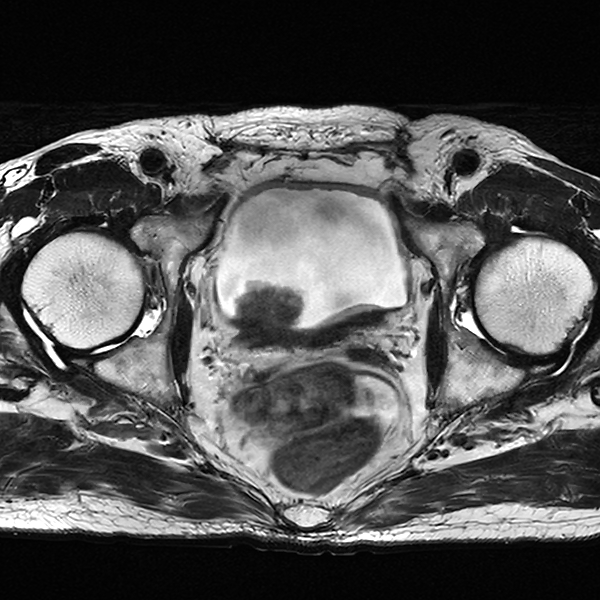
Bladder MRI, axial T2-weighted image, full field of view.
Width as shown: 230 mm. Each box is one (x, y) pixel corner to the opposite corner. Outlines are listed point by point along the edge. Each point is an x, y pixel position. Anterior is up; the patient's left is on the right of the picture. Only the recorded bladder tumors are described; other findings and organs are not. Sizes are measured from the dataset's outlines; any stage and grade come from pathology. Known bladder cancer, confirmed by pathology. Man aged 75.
There is a tumor, 28 x 21 mm on this image.
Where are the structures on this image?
The tumor lies at outline 246,281 262,284 273,281 295,291 302,300 302,308 296,319 290,324 276,324 274,327 235,320 232,317 236,311 234,298 246,289.
Pathology recorded a high-grade, muscle-invasive tumor (pT3).